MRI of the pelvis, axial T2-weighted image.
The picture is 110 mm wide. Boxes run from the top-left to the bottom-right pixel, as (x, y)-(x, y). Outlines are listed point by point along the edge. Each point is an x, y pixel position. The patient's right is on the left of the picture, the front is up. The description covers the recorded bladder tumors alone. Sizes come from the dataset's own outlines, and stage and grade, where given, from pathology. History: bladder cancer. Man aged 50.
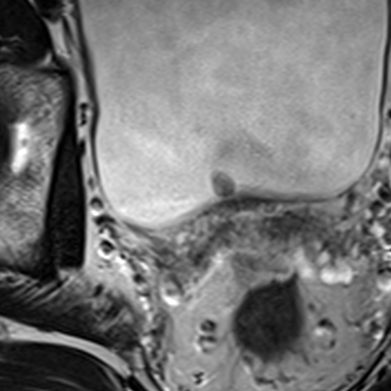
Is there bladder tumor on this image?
A mass measures 9 x 7 mm in this plane.
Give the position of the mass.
Box (209, 169)-(235, 197).
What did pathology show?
On pathology this was non-muscle-invasive (Ta, non-invasive papillary carcinoma) and low grade.